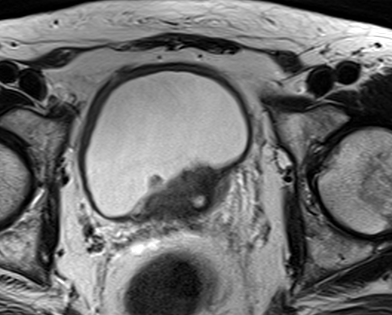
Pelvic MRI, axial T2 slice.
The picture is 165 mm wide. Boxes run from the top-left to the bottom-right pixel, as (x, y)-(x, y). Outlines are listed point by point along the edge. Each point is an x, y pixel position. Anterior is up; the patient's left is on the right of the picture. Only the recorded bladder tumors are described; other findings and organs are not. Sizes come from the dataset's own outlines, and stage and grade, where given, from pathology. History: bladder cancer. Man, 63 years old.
The tumor is seen at box (126, 160)-(230, 222).
A tumor is seen; it measures 47 x 26 mm on this slice.
Pathology result: pT2, invading muscle; high grade.